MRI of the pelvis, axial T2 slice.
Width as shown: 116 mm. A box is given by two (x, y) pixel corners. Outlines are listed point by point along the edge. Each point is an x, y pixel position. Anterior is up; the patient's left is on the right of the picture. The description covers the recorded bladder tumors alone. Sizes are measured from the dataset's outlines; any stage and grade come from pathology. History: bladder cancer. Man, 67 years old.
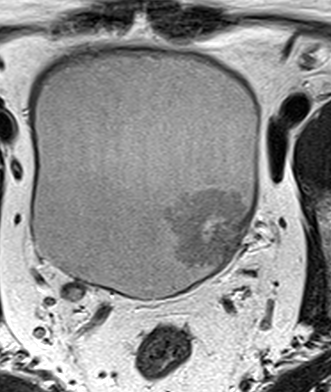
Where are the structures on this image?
Bladder tumor: outline (200, 189) (235, 191) (246, 205) (233, 244) (214, 264) (178, 258) (178, 242) (162, 214) (178, 194).
A bladder tumor to the patient's left of the midline measures 32 x 28 mm in this plane.
On pathology this was non-muscle-invasive (Ta, non-invasive papillary carcinoma) and high grade.